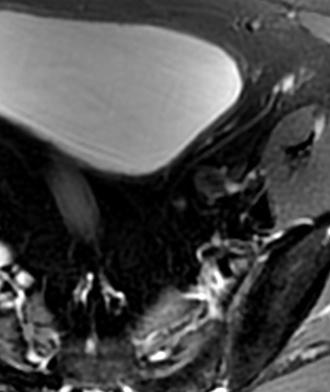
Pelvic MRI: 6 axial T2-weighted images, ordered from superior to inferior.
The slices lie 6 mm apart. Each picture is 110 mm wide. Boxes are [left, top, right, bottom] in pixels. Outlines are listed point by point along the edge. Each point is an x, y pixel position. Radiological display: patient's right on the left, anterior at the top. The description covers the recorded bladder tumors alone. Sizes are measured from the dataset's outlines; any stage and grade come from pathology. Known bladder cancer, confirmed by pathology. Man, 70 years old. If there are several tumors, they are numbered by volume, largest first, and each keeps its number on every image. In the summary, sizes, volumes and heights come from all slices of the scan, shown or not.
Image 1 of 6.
This image lies above the recorded tumor.
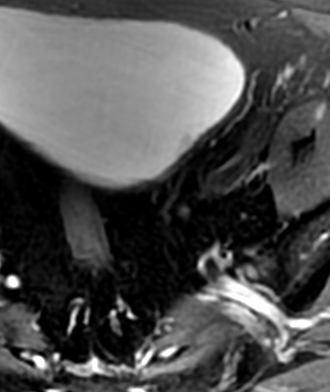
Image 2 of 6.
There is a bladder mass on the patient's left, 9 x 5 mm on this image. Its largest section is on another slice. Position: bladder mass box [175, 135, 196, 155].
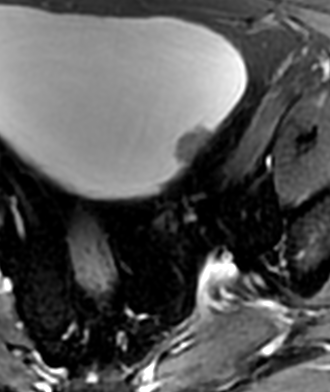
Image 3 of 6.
A bladder mass on the patient's left measures 16 x 10 mm in this plane. Position: bladder mass box [175, 123, 213, 164].
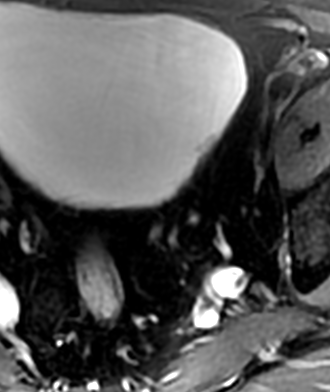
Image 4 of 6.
A bladder mass on the patient's left measures 9 x 4 mm in this plane. It is larger on other slices. Position: bladder mass box [197, 135, 219, 155].
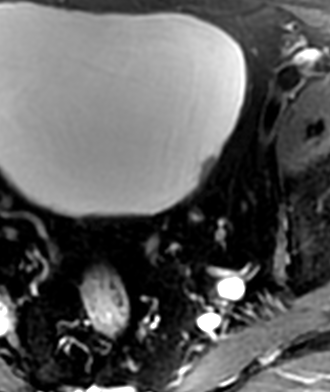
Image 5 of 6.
There is a bladder mass to the patient's left of the midline, 11 x 5 mm on this image. This slice lies below its largest section. Position: bladder mass box [199, 156, 215, 185].
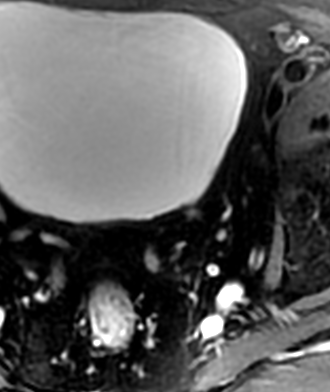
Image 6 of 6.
The slice passes just below the recorded tumor.
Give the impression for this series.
- There is one recorded bladder tumor.
- The tumor: 16 x 10 x 24 mm to the patient's left of the midline; largest cross-section at or near image 3.
- Pathology recorded a low-grade, non-muscle-invasive tumor (pTa).